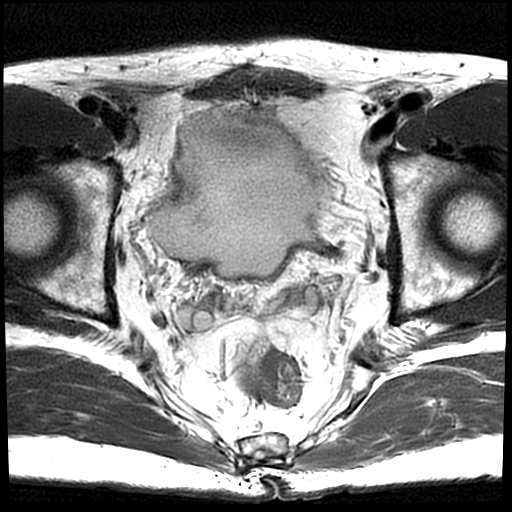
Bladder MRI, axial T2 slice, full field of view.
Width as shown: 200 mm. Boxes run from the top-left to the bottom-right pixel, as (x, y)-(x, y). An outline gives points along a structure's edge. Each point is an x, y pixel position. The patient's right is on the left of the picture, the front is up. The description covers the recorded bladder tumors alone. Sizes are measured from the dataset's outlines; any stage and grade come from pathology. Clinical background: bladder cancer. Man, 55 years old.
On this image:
- Tumor: box (156, 161)-(199, 205)
There is a tumor on the patient's right, 2.0 x 1.9 cm on this image. It is larger on other slices.